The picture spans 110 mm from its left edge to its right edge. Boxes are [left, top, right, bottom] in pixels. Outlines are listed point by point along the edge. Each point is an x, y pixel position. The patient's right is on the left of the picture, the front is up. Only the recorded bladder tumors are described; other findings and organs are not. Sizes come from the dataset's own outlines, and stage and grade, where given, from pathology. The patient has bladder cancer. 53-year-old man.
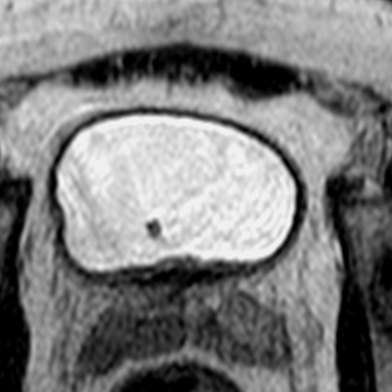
Bladder MRI, axial T2-weighted image, close-up.
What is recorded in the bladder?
A tumor is seen; it measures 6 x 6 mm on this slice. Its largest section is on another slice.
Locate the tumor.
Box [144, 217, 162, 237].